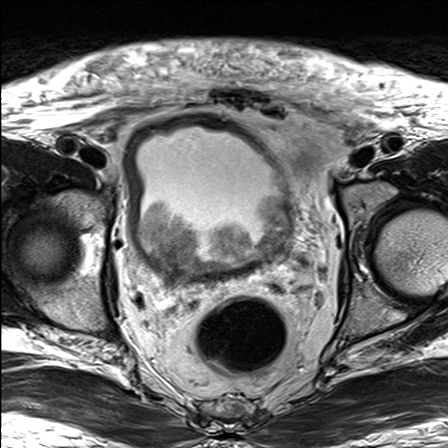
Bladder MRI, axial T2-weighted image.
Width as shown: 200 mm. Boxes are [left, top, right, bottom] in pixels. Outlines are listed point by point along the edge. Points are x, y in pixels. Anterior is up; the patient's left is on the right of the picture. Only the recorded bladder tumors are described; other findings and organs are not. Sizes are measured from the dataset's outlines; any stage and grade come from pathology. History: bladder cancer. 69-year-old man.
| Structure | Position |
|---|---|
| mass | outline 270,167 293,207 286,214 286,242 275,255 178,277 143,245 140,216 150,200 171,203 196,224 202,245 196,251 202,258 209,255 209,226 221,220 242,226 254,242 262,233 258,203 283,191 273,189 |
There is a mass, 70 x 44 mm on this image.
Recorded pathology: non-muscle-invasive, Ta.